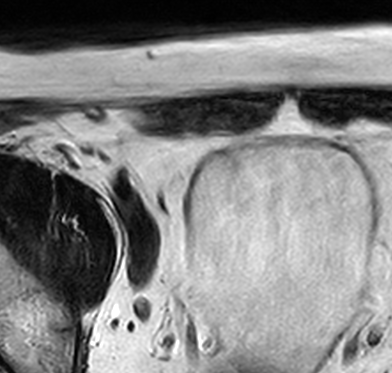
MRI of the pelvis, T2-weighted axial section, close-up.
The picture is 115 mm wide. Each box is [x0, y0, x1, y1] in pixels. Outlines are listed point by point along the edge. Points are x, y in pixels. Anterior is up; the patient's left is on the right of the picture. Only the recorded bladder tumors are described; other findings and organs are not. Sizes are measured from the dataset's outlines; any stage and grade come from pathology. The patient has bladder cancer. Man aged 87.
A mass is seen; it measures 7 x 6 mm on this slice. It is larger on other slices.
The mass lies at box [223, 150, 240, 172].